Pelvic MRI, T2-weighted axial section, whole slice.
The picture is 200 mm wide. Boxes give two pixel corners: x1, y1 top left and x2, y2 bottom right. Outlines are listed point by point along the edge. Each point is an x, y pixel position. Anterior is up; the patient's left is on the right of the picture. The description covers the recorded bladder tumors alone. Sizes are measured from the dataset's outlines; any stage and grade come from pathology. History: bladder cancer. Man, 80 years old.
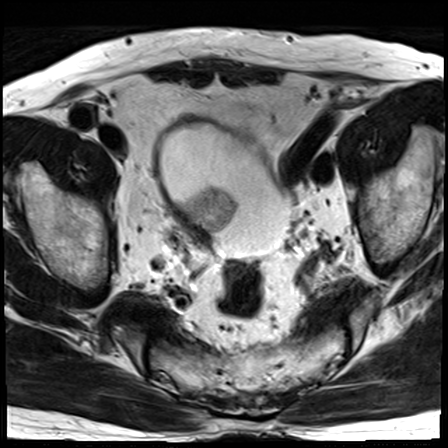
Findings: A mass measures 2.9 x 2.1 cm in this plane.
Structures:
- Mass: outline 209,186 224,191 233,200 238,202 237,209 227,223 217,231 212,231 191,219 175,202
Pathology result: pT2, invading muscle; high grade.